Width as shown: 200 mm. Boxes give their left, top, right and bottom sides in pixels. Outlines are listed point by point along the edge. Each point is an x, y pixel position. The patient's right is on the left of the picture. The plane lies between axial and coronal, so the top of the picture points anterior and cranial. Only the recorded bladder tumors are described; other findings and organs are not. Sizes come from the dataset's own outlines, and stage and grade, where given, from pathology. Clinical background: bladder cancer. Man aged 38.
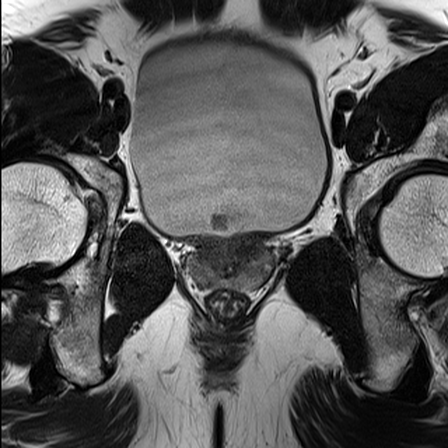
MRI of the bladder, oblique T2-weighted image, whole slice.
A mass measures 10 x 9 mm in this plane.
The mass occupies box left=209, top=213, right=227, bottom=231.
Pathology: non-muscle-invasive bladder cancer, pTa, low grade.